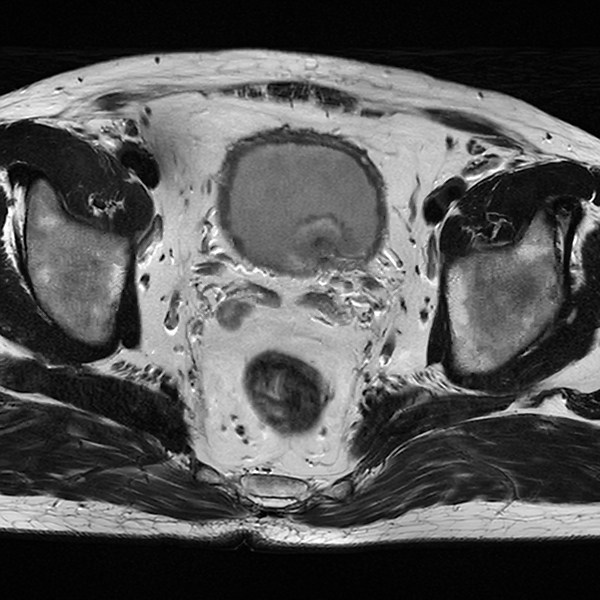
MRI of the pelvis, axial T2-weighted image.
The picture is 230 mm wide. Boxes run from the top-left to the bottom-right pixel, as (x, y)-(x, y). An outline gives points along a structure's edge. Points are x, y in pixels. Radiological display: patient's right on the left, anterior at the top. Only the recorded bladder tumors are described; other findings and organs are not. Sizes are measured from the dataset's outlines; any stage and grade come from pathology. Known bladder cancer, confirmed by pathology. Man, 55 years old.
A mass is seen; it measures 28 x 23 mm on this slice.
Mass: outline (310, 212) (343, 219) (358, 242) (358, 250) (352, 254) (325, 251) (315, 262) (294, 266) (288, 259) (287, 234) (297, 219).
Recorded pathology: non-muscle-invasive, Ta.